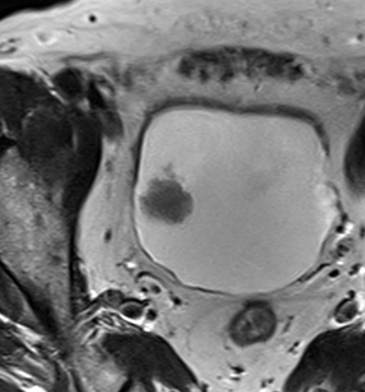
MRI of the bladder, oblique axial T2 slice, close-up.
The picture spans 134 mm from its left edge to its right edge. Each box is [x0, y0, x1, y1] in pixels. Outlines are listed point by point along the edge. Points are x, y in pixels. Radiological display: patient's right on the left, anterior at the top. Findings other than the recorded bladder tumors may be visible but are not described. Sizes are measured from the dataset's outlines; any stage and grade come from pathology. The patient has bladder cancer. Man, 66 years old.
A bladder mass is seen to the patient's right of the midline; it measures 24 x 22 mm on this slice.
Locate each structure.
The bladder mass occupies box [137, 165, 195, 227].
Pathology recorded a low-grade, non-muscle-invasive tumor (pTa).